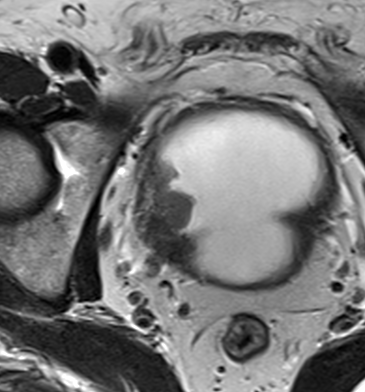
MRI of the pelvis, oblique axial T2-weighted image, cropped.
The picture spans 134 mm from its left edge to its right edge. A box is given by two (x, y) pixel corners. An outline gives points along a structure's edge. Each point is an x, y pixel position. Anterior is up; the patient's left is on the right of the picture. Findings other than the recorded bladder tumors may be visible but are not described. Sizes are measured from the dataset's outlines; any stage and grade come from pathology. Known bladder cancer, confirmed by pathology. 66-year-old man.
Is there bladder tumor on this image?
There is a bladder mass to the patient's right of the midline, 40 x 20 mm on this image.
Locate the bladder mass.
Box (142, 155)-(199, 257).
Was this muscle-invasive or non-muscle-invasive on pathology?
Pathology recorded a low-grade, non-muscle-invasive tumor (pTa).